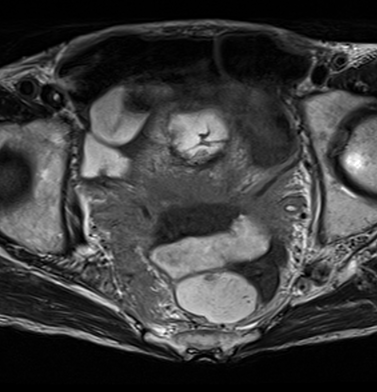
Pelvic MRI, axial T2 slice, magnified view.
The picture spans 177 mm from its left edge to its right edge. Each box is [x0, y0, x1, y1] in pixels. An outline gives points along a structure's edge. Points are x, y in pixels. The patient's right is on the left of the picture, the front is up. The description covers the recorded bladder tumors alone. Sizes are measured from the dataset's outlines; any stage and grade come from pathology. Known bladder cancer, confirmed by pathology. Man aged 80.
Findings: A bladder tumor is seen; it measures 109 x 88 mm on this slice.
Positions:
- Bladder tumor: box [85, 115, 305, 305]
Pathology recorded a high-grade, muscle-invasive tumor (pT4).